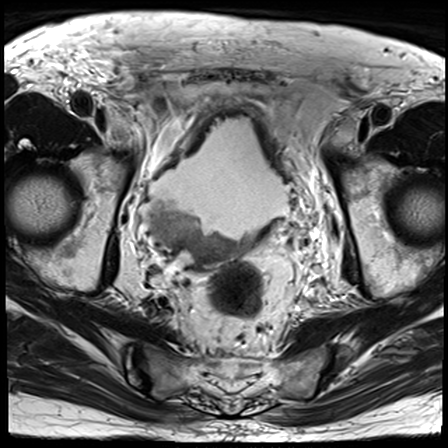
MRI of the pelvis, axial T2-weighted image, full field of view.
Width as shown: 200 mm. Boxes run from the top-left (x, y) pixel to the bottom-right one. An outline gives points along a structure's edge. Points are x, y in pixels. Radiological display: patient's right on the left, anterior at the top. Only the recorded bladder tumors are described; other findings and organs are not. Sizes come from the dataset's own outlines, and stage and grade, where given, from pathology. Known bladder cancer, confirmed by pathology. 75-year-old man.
There is a bladder tumor mainly to the patient's right of the midline, 5.1 x 2.7 cm on this image. This slice lies above its largest section.
[{"name": "bladder tumor", "at": "outline 168,198 172,198 175,206 186,214 199,217 199,228 203,234 217,231 237,241 248,231 251,241 228,258 198,262 184,241 168,245 153,240 147,226 140,221 151,203"}]